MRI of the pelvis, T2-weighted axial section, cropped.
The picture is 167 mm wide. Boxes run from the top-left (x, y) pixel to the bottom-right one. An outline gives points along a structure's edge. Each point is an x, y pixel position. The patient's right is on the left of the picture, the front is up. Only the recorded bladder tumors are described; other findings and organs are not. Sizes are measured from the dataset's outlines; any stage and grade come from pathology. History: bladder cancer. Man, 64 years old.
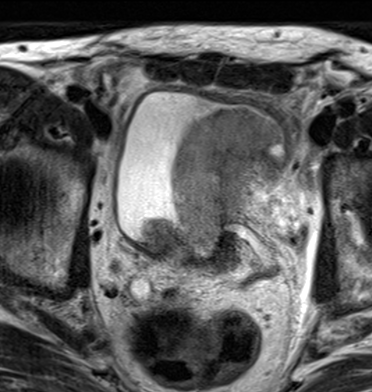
A tumor is seen; it measures 70 x 46 mm on this slice.
Tumor: outline 216,106 261,112 282,127 283,146 269,180 245,210 226,224 215,248 199,252 171,206 173,155 190,124.
Pathology result: pT3, invading perivesical tissue; high grade.